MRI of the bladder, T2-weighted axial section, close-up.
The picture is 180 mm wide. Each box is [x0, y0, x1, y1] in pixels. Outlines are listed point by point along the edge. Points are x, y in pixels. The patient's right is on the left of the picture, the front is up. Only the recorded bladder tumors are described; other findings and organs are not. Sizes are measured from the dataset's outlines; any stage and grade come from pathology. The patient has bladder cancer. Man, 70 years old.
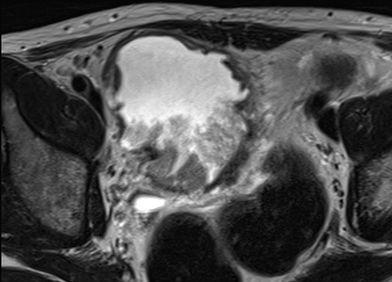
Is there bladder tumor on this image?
There is a mass, 59 x 43 mm on this image.
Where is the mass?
Box [121, 92, 246, 188].
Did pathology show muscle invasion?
Pathology recorded a high-grade, non-muscle-invasive tumor (pTa).